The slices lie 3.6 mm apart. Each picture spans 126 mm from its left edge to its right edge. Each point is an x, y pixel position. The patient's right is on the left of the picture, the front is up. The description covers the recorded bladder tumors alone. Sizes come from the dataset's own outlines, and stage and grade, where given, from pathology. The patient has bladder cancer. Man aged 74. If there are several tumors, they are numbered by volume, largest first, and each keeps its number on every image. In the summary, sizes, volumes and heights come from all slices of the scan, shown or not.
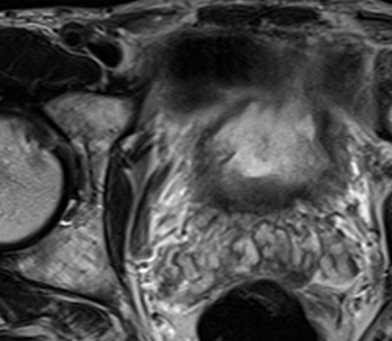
Pelvic MRI: 5 axial T2 slices, inferior to superior.
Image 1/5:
The slice passes just below the recorded tumor.
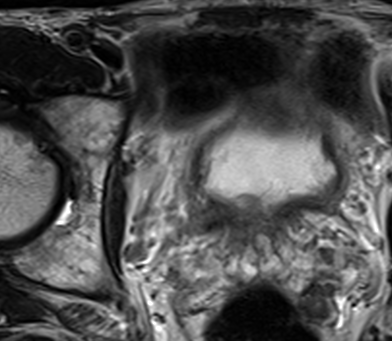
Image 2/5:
A mass measures 12 x 8 mm in this plane. It is larger on other slices. Position: mass (247, 202).
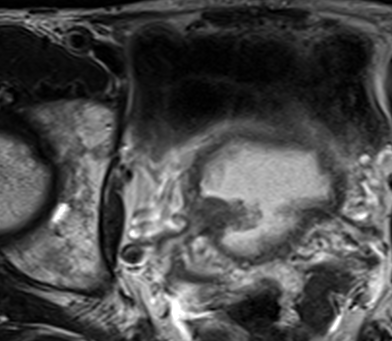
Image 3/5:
There is a mass, 21 x 16 mm on this image. Position: mass (237, 216).
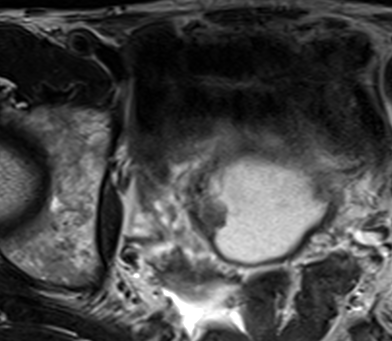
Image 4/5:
There is a mass, 14 x 9 mm on this image. This slice lies above its largest section. Position: mass (214, 212).
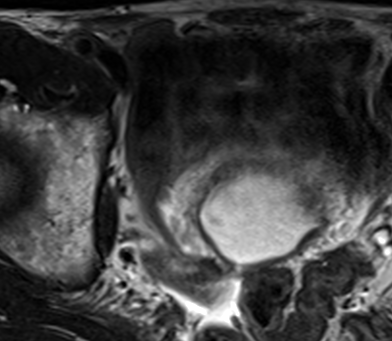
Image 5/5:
The slice passes just above the recorded tumor.
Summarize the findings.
A single bladder tumor is recorded. The tumor: 21 x 16 mm; largest cross-section at or near image 3. Recorded pathology: muscle-invasive, T2.